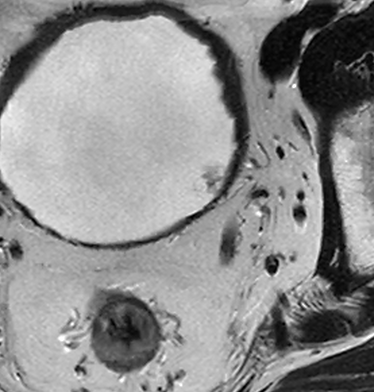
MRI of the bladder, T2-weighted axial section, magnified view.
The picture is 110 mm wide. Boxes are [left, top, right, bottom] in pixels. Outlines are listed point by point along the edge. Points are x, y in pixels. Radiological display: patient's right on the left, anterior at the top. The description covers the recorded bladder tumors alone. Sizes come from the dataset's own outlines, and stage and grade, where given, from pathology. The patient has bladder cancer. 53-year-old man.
A mass to the patient's left of the midline measures 9 x 8 mm in this plane. It is larger on other slices.
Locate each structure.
Mass: box [198, 163, 222, 192].